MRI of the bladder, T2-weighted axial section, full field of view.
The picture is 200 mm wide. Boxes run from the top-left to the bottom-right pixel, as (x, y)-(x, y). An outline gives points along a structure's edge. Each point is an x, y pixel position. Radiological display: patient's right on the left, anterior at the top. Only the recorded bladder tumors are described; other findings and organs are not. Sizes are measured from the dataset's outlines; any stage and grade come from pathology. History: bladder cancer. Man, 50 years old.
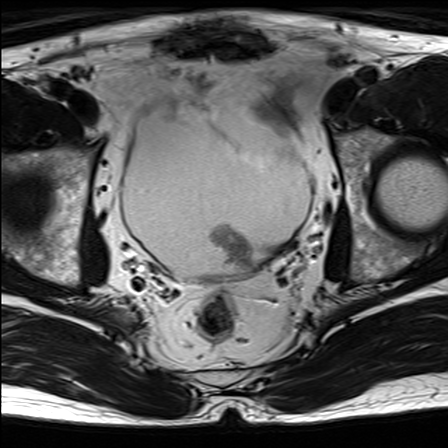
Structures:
- Mass: box (209, 223)-(255, 273)
There is a mass, 28 x 15 mm on this image.
Recorded pathology: non-muscle-invasive, Ta.